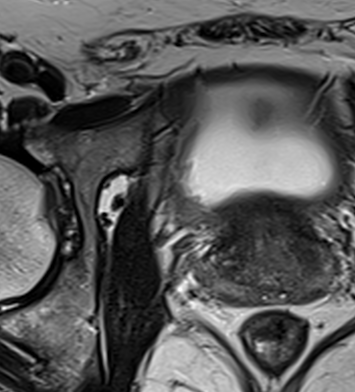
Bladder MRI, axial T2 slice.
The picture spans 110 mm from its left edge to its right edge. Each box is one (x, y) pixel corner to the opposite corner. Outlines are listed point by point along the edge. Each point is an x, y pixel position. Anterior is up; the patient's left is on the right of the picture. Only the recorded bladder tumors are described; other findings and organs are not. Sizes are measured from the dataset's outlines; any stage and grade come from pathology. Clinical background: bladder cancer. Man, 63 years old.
The tumor lies at box (182, 198) to (205, 215).
There is a tumor on the patient's right, 8 x 6 mm on this image. Its largest section is on another slice.